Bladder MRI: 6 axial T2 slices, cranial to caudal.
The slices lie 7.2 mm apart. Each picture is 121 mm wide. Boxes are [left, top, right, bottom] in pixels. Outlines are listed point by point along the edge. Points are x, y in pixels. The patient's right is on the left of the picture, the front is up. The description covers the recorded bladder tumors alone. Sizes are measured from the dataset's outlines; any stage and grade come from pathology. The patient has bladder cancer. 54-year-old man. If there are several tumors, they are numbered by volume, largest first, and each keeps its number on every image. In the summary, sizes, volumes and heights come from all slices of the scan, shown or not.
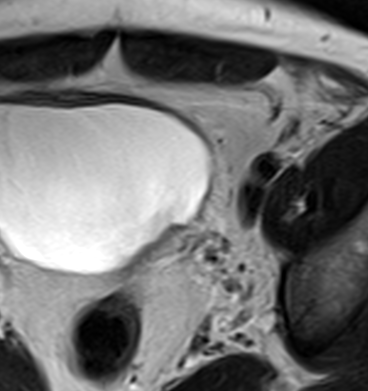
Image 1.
This image lies above the recorded tumor.
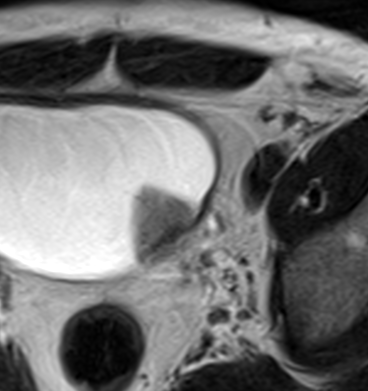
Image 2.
A bladder tumor is seen to the patient's left of the midline; it measures 27 x 23 mm on this slice. Position: bladder tumor box [125, 186, 195, 266].
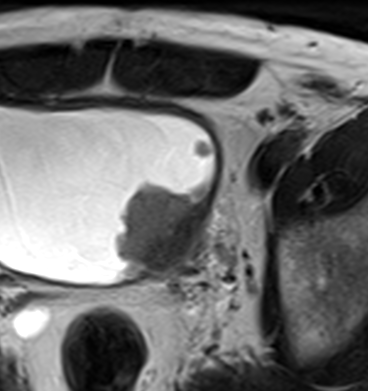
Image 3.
A bladder tumor to the patient's left of the midline measures 44 x 24 mm in this plane. Position: bladder tumor box [115, 179, 209, 278].
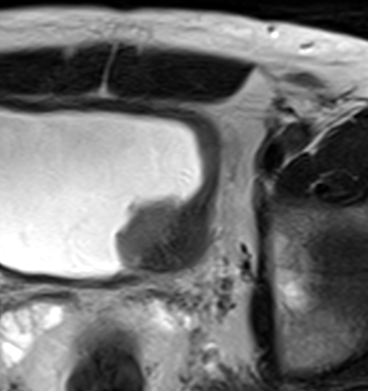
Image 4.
A bladder tumor is seen on the patient's left; it measures 34 x 25 mm on this slice. Position: bladder tumor box [113, 196, 205, 268].
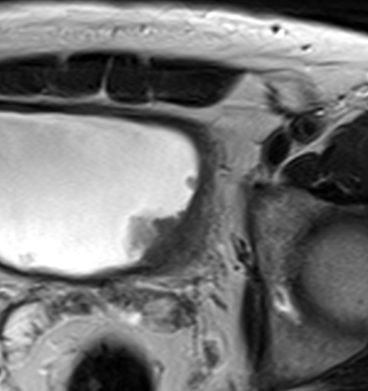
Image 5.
A bladder tumor on the patient's left measures 27 x 20 mm in this plane. Position: bladder tumor box [125, 206, 195, 263].
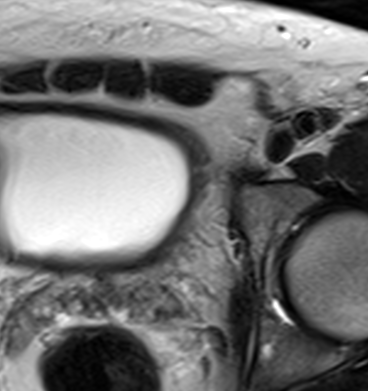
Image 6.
This image lies below the recorded tumor.
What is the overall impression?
There is one recorded bladder tumor. The tumor: 44 x 24 x 29 mm on the patient's left, about 14 mL; largest cross-section at or near image 3. Recorded pathology: muscle-invasive, T2.